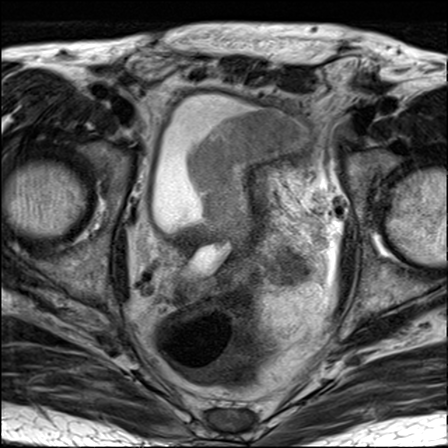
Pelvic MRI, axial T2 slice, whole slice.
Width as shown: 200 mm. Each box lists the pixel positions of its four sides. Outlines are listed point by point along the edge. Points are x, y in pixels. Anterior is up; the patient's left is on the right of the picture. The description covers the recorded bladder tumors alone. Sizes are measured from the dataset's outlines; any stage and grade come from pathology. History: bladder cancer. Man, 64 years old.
The tumor lies at outline (251, 108) (289, 115) (308, 128) (311, 140) (297, 150) (254, 160) (248, 167) (247, 200) (254, 228) (245, 244) (252, 242) (254, 249) (241, 251) (224, 247) (209, 234) (185, 179) (184, 161) (206, 130).
A tumor is seen; it measures 6.6 x 4.8 cm on this slice.
On pathology this was muscle-invasive (T3, invading perivesical tissue) and high grade.